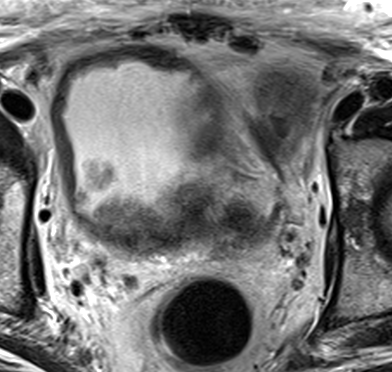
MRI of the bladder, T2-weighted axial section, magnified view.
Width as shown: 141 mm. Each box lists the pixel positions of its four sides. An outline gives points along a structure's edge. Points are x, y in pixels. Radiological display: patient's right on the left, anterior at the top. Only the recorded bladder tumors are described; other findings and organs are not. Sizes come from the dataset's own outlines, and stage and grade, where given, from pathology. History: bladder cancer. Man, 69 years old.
Two tumor areas are recorded; sizes are in this plane. Area 1: 44 x 22 mm, largest section on another slice. Area 2: 21 x 16 mm on the patient's right.
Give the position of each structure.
Tumor area 1: outline (193, 168) (205, 174) (205, 184) (191, 207) (170, 220) (174, 224) (170, 233) (132, 233) (92, 219) (94, 205) (111, 193) (132, 194) (156, 207) (158, 193) (165, 193).
Tumor area 2 lies at outline (85, 158) (101, 158) (103, 162) (111, 162) (115, 168) (113, 177) (116, 181) (111, 181) (104, 189) (99, 191) (89, 189) (89, 200) (84, 205) (75, 205) (77, 188) (89, 188) (85, 181) (85, 170) (80, 167) (80, 160).